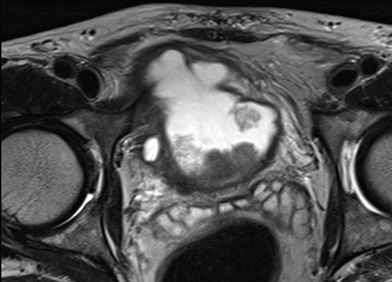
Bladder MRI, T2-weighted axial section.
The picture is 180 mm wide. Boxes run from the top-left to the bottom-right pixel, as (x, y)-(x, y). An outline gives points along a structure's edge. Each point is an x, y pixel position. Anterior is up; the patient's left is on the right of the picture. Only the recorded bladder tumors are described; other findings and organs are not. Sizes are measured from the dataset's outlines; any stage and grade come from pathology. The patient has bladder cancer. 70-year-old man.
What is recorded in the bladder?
There are three recorded tumor areas on this image, sized in this plane. Area 1: 24 x 15 mm, larger on other slices. Area 2: 19 x 15 mm. Area 3: 14 x 12 mm.
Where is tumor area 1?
Outline (170, 133) (190, 133) (194, 139) (194, 143) (203, 145) (204, 152) (201, 170) (198, 174) (192, 175) (179, 166) (167, 136).
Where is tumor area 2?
Outline (231, 98) (236, 98) (241, 103) (256, 105) (262, 113) (258, 128) (245, 133) (239, 133) (232, 117) (227, 112).
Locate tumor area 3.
Outline (245, 140) (247, 140) (257, 150) (257, 159) (254, 163) (241, 165) (238, 158) (230, 151) (232, 145).